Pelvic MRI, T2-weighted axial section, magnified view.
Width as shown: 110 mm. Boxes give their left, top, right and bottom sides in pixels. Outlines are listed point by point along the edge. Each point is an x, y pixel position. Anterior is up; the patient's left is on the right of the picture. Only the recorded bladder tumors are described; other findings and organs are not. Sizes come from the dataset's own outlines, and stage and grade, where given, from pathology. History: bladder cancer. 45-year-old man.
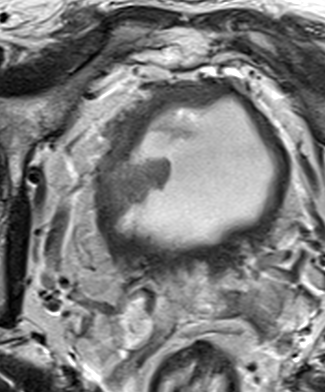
There is a bladder tumor on the patient's right, 3.1 x 1.7 cm on this image.
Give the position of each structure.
The bladder tumor occupies box left=104, top=157, right=171, bottom=223.
Pathology result: pT1, invading subepithelial connective tissue; low grade.